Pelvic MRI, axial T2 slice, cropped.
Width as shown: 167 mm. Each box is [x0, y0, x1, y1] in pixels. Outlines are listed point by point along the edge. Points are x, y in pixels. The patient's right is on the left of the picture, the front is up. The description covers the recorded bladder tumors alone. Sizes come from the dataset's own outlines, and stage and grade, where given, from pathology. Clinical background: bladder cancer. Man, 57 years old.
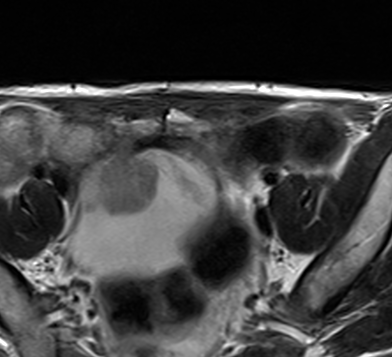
Tumor area 1 occupies outline 117,152 150,159 159,168 157,196 138,214 106,214 97,200 97,180.
Tumor area 2: outline 166,155 171,155 177,159 189,175 205,189 210,191 212,201 215,207 214,208 200,207 180,191 173,173 166,164.
Two tumor areas are recorded; sizes are in this plane. Area 1: 31 x 28 mm to the patient's right of the midline. Area 2: 31 x 10 mm, largest section on another slice.
Pathology, the same for each: muscle-invasive, pT2, low grade.